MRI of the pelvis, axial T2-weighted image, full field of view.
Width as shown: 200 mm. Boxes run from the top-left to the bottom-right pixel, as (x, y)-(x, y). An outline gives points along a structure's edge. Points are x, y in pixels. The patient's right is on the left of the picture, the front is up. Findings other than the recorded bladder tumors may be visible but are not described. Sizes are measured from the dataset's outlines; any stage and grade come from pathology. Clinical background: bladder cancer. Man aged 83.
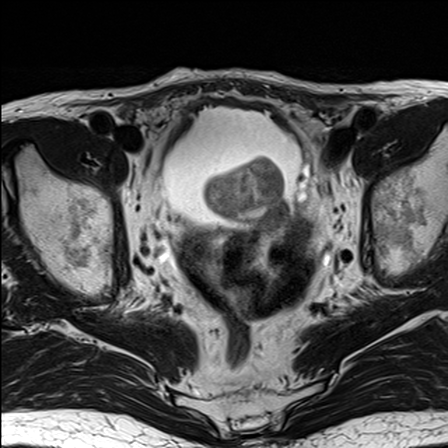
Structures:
- Bladder tumor: outline (284, 199) (289, 205) (289, 221) (272, 231) (261, 233) (255, 230) (262, 217) (269, 210) (279, 206)
A bladder tumor to the patient's left of the midline measures 2.0 x 1.0 cm in this plane.
Pathology: non-muscle-invasive bladder cancer, pTa, low grade.